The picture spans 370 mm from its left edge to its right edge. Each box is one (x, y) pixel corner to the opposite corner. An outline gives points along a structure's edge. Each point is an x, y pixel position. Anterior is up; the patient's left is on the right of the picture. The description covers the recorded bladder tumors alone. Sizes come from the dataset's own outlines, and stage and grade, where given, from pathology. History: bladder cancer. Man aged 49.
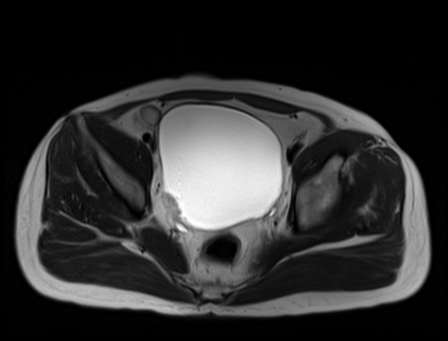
MRI of the pelvis, axial T2 slice, whole slice.
A bladder tumor is seen to the patient's right of the midline; it measures 37 x 10 mm on this slice.
The bladder tumor occupies outline 167,191 168,191 175,199 178,205 178,207 181,210 179,213 185,217 192,226 189,226 184,223 175,216 164,195 164,192.
Recorded pathology: non-muscle-invasive, Ta.